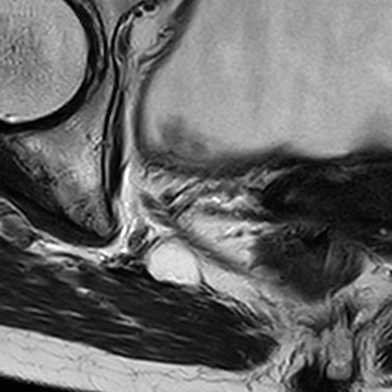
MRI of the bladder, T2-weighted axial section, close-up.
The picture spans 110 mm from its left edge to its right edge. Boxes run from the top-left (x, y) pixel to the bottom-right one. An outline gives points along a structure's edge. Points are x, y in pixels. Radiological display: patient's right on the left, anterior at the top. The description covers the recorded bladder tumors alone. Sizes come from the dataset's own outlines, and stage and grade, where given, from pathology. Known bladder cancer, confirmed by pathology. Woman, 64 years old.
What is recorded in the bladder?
There is a bladder mass on the patient's right, 1.8 x 1.5 cm on this image. This slice lies below its largest section.
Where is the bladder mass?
Outline 169,114 180,114 188,117 214,138 214,147 208,158 182,156 153,147 158,136 158,125.